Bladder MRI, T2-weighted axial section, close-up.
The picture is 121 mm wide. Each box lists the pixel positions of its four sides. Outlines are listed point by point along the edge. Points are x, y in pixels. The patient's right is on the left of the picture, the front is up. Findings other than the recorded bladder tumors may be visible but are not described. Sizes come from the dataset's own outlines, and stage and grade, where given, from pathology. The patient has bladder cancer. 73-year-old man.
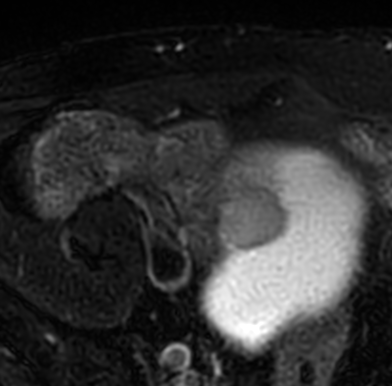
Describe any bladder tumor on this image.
A tumor measures 35 x 26 mm in this plane.
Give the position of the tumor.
Box left=215, top=145, right=287, bottom=249.
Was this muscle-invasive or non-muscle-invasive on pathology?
Recorded pathology: non-muscle-invasive, T1.